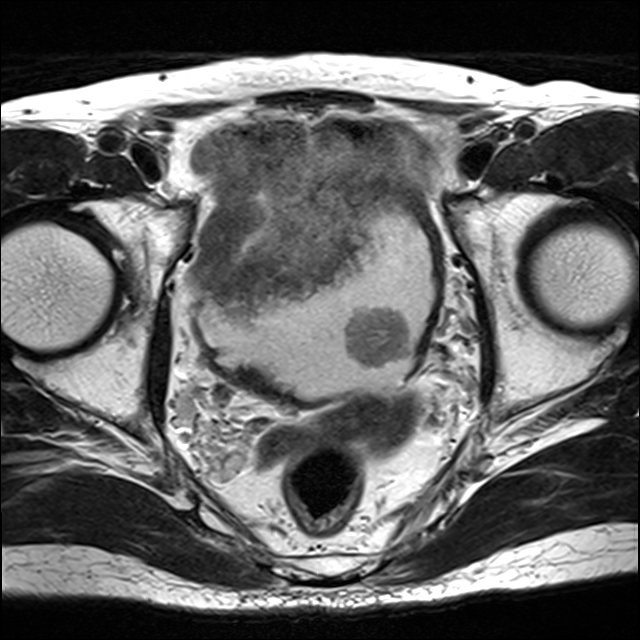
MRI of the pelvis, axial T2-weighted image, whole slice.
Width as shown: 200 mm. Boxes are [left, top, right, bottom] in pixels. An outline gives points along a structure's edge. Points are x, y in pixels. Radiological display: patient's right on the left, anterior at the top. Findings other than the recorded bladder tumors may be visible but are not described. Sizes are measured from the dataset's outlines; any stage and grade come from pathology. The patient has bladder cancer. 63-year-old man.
A tumor to the patient's left of the midline measures 2.3 x 2.2 cm in this plane.
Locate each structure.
The tumor is seen at box [344, 307, 413, 368].
Pathology recorded a low-grade, non-muscle-invasive tumor (pTa).